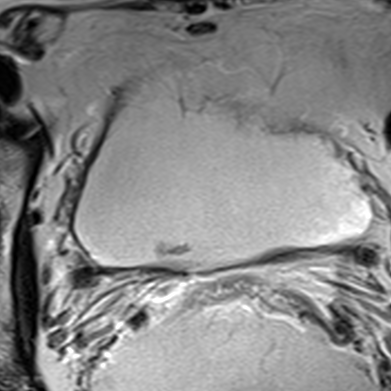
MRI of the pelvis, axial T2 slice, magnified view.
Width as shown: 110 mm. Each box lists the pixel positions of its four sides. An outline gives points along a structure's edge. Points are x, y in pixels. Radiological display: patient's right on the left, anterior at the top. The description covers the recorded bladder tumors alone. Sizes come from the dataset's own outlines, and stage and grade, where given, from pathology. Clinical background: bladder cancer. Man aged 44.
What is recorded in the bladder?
There is a bladder tumor, 1.1 x 0.4 cm on this image.
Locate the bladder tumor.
Box left=154, top=243, right=191, bottom=255.
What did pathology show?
On pathology this was non-muscle-invasive (Ta, non-invasive papillary carcinoma) and low grade.